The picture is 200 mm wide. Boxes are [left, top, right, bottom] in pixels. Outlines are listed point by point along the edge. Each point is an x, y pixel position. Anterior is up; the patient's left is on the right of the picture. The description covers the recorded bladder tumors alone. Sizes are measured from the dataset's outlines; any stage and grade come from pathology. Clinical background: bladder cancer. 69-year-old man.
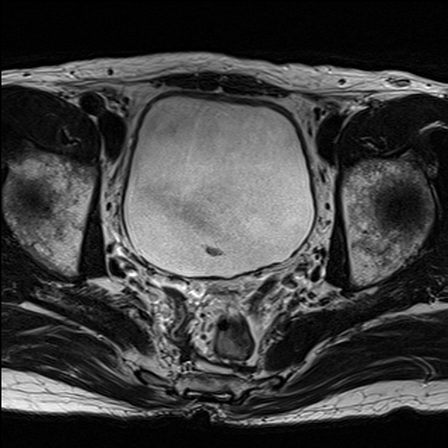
MRI of the bladder, axial T2 slice, full field of view.
A mass is seen; it measures 8 x 5 mm on this slice. It is larger on other slices.
[{"name": "mass", "at": "box [206, 246, 222, 257]"}]